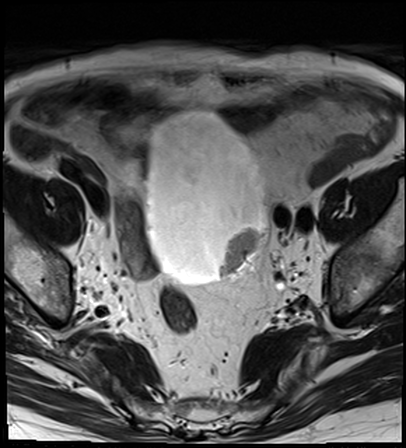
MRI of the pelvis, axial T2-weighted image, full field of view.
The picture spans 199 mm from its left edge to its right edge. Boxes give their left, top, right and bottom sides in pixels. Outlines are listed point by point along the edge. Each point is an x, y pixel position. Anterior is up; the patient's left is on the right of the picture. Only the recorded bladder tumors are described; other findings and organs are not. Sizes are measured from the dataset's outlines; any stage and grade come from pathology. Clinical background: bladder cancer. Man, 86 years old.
There is a bladder mass on the patient's left, 32 x 14 mm on this image. This slice lies above its largest section.
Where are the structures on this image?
The bladder mass lies at box left=217, top=227, right=258, bottom=278.